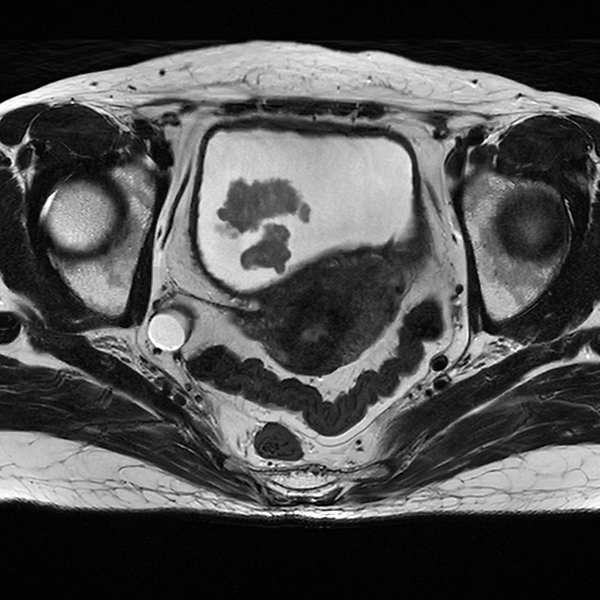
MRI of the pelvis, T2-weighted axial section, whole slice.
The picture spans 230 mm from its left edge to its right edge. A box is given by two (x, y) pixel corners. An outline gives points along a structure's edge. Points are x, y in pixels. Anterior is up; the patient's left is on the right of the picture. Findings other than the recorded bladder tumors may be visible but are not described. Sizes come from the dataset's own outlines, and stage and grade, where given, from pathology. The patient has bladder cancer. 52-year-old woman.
Findings: A bladder mass measures 4.1 x 3.5 cm in this plane. This slice lies above its largest section.
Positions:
- Bladder mass: outline (270, 177) (288, 179) (311, 210) (303, 224) (288, 215) (279, 217) (289, 228) (287, 244) (292, 252) (290, 268) (282, 273) (241, 266) (242, 250) (261, 239) (263, 231) (258, 228) (230, 236) (228, 231) (222, 231) (222, 222) (217, 218) (231, 180)